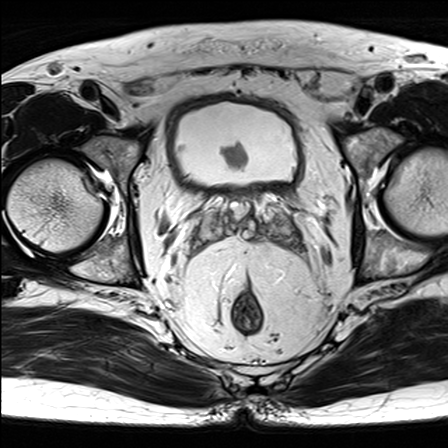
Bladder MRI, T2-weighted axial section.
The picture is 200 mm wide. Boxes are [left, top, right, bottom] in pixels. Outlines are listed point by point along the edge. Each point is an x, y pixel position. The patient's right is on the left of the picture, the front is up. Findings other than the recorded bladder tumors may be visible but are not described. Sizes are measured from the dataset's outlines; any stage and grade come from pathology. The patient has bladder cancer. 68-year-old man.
There are two recorded tumor areas on this image, sized in this plane. Area 1: 1.7 x 1.4 cm. Area 2: 5 x 4 mm to the patient's right of the midline.
Positions:
- Tumor area 1: outline 235,139 247,149 249,156 245,171 228,171 224,160 219,154 219,146 231,146
- Tumor area 2: box [178, 144, 185, 150]
Pathology result: pTa, non-invasive papillary carcinoma; high grade.